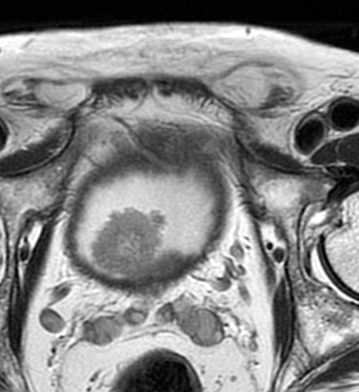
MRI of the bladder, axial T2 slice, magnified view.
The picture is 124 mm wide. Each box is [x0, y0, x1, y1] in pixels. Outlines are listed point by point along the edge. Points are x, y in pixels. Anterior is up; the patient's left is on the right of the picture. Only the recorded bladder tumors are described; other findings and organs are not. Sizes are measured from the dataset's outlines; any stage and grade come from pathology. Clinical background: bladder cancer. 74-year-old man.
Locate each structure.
The mass lies at outline 126,205 144,212 158,209 167,219 162,243 156,251 150,270 144,275 106,274 95,266 87,252 89,243 104,217.
A mass is seen; it measures 3.0 x 2.5 cm on this slice.
Recorded pathology: non-muscle-invasive, T1.